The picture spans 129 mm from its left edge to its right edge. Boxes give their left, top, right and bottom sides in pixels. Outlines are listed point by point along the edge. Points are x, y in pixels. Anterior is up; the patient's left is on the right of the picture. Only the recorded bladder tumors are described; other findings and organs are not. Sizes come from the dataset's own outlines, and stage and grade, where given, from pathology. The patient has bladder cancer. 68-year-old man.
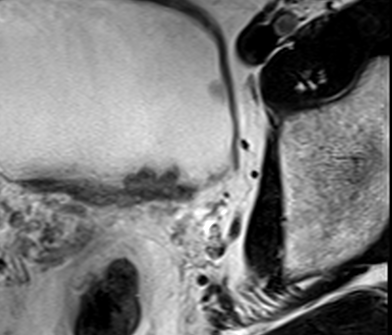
Pelvic MRI, axial T2-weighted image, close-up.
There are two recorded tumor areas on this image, sized in this plane. Area 1: 23 x 10 mm on the patient's left. Area 2: 10 x 8 mm on the patient's left.
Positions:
- Tumor area 1: outline (143, 164) (152, 168) (154, 171) (162, 171) (170, 164) (181, 164) (181, 173) (177, 183) (166, 187) (120, 189) (118, 181) (124, 175) (133, 173)
- Tumor area 2: box left=205, top=76, right=227, bottom=104
Each is recorded as non-muscle-invasive (pT1), high grade.